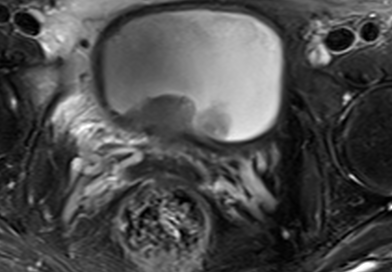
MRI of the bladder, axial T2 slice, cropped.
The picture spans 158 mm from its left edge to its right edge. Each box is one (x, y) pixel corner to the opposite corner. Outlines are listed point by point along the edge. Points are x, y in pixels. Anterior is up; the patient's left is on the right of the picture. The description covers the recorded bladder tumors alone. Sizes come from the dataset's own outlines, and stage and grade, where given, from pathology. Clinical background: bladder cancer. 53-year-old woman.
[{"name": "mass", "at": "outline 164,93 184,95 201,110 210,104 221,104 229,108 231,110 231,119 227,127 229,132 225,136 203,136 192,130 177,134 155,134 123,121 123,112 129,106 151,95"}]
A mass is seen; it measures 44 x 20 mm on this slice.
Pathology recorded a high-grade, muscle-invasive tumor (pT2).